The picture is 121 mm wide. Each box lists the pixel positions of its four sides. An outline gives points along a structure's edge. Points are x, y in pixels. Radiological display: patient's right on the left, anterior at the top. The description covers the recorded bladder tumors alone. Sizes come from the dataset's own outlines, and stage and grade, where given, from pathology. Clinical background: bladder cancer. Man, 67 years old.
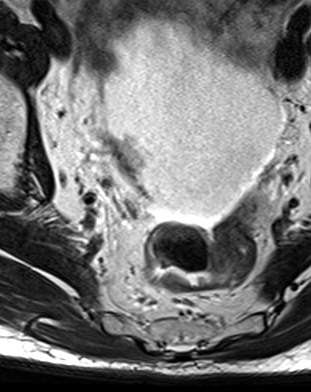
MRI of the bladder, T2-weighted axial section, close-up.
A tumor is seen to the patient's right of the midline; it measures 1.9 x 1.1 cm on this slice. It is larger on other slices.
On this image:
- Tumor: box left=117, top=130, right=151, bottom=175